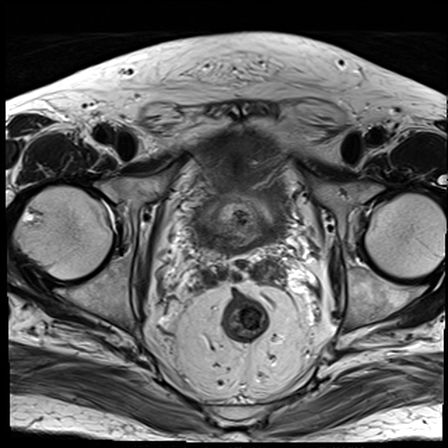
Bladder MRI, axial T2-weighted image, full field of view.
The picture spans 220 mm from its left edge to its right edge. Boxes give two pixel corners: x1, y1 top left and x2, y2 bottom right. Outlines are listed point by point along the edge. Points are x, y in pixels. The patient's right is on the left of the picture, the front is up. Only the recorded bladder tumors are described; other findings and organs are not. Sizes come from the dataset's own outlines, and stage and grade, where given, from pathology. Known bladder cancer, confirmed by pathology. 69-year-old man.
A tumor measures 12 x 12 mm in this plane. Its largest section is on another slice.
The tumor occupies box x1=230 y1=210 x2=251 y2=230.